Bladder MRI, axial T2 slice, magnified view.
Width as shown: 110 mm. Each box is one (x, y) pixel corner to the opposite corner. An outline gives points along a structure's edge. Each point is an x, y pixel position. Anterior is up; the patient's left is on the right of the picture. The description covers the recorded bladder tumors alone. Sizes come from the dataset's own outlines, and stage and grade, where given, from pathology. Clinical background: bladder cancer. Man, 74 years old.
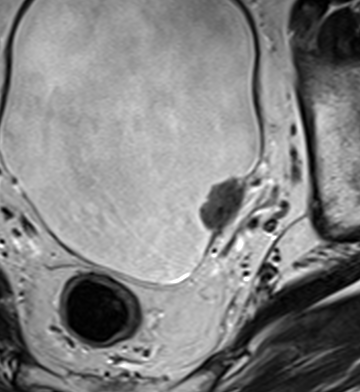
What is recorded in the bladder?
A bladder tumor is seen on the patient's left; it measures 19 x 12 mm on this slice.
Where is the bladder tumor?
Box (199, 176) to (243, 231).
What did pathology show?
On pathology this was muscle-invasive (T3, invading perivesical tissue) and high grade.